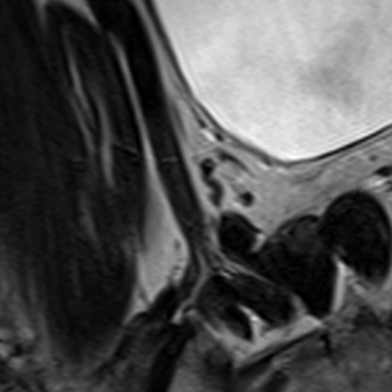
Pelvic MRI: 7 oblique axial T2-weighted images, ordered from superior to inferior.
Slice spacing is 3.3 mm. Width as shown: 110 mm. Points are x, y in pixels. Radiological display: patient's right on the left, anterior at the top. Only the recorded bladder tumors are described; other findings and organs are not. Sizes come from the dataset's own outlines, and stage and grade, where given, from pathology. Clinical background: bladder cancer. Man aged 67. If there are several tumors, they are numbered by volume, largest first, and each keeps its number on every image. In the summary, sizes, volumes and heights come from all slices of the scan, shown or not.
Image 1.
This image lies above the recorded tumor.
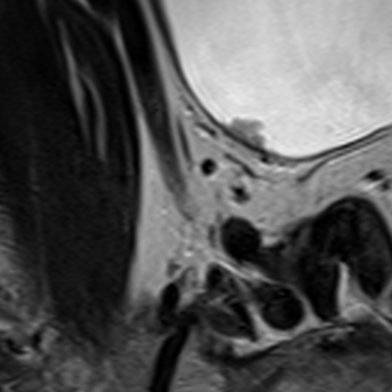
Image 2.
A tumor is seen on the patient's right; it measures 16 x 8 mm on this slice. Position: tumor (251, 132).
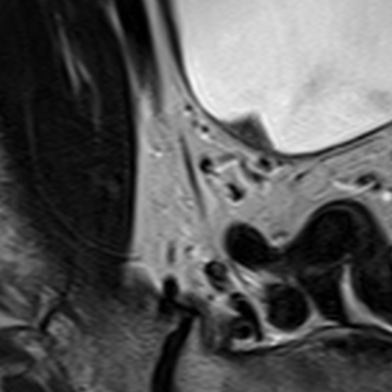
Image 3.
A tumor on the patient's right measures 19 x 9 mm in this plane. Position: tumor (249, 126).
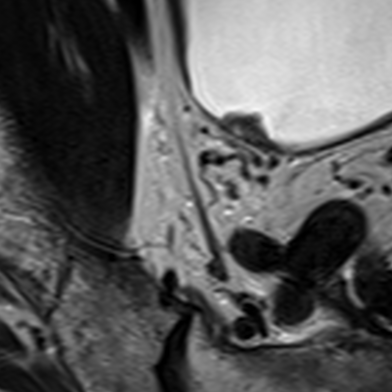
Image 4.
A tumor is seen to the patient's right of the midline; it measures 21 x 10 mm on this slice. Position: tumor (246, 123).
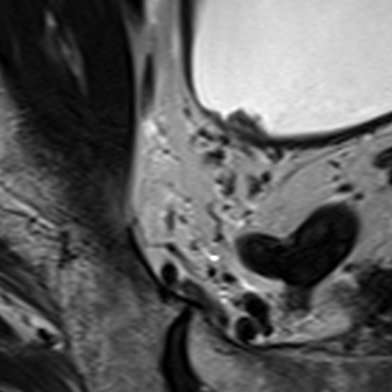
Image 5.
A tumor is seen to the patient's right of the midline; it measures 19 x 7 mm on this slice. Position: tumor (238, 118).
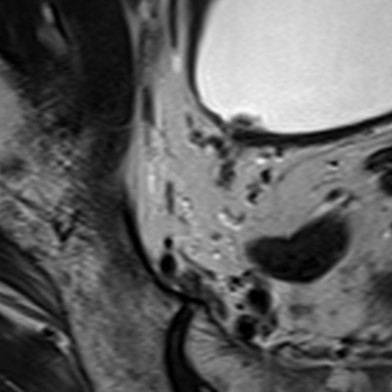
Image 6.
A tumor on the patient's right measures 11 x 6 mm in this plane. Its largest section is on another slice. Position: tumor (240, 121).
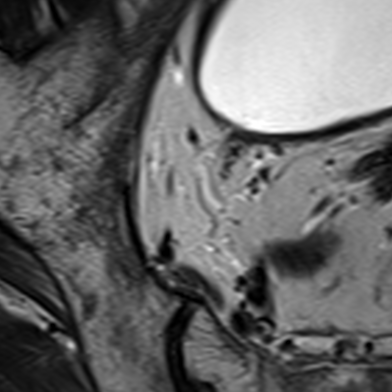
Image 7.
The slice passes just below the recorded tumor.
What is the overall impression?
- A single bladder tumor is recorded.
- The tumor: 21 x 10 x 16 mm to the patient's right of the midline; largest cross-section at or near image 4.
- On pathology this was non-muscle-invasive (Ta, non-invasive papillary carcinoma) and low grade.